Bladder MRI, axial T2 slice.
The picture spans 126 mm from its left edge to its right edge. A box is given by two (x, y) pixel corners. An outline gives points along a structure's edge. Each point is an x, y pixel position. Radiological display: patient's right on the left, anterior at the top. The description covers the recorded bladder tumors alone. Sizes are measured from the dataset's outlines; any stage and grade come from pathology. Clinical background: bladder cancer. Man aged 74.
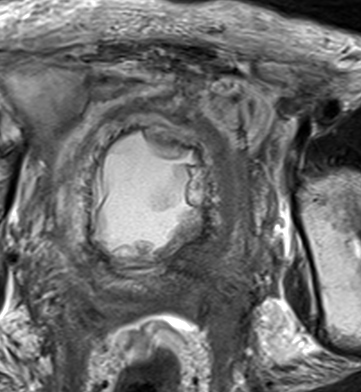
A mass is seen; it measures 25 x 10 mm on this slice.
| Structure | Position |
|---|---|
| mass | outline (191, 203) (200, 212) (198, 230) (174, 253) (171, 262) (153, 262) (153, 253) (165, 243) (169, 228) (178, 219) (178, 214) (189, 208) |
Pathology recorded a high-grade, muscle-invasive tumor (pT4).